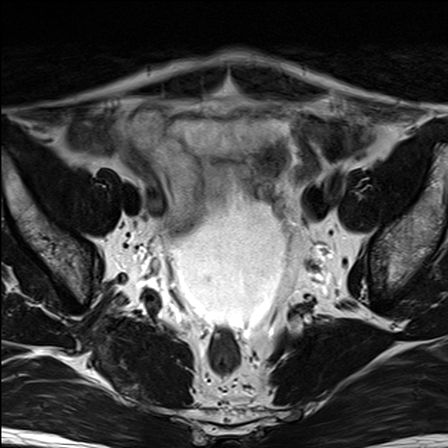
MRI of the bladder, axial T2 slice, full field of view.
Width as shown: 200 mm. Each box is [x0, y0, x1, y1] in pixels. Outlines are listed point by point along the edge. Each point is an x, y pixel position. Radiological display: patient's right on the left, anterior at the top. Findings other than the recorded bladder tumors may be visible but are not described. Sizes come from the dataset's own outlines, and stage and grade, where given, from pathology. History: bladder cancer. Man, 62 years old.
There is a bladder tumor, 27 x 17 mm on this image.
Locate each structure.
The bladder tumor lies at box [241, 165, 283, 219].
Pathology: muscle-invasive bladder cancer, pT2, high grade.